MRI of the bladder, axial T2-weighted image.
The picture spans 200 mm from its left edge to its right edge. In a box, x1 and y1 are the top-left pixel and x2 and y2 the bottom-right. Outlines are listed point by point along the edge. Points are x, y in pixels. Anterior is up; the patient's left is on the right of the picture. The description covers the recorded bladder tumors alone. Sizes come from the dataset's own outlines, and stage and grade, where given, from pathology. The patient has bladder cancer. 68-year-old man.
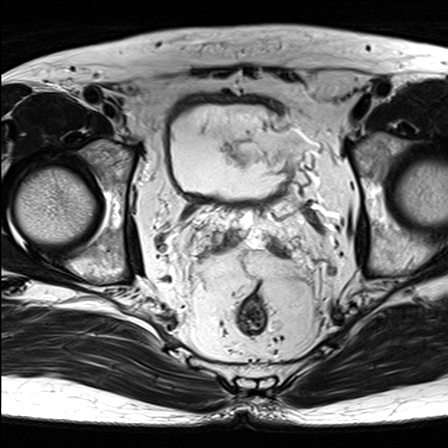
Findings: There is a bladder tumor, 21 x 12 mm on this image.
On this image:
- Bladder tumor: outline 234,139 240,143 242,150 256,151 262,157 262,160 255,163 249,170 242,170 231,163 227,164 220,150 220,142 221,140 231,142
On pathology this was non-muscle-invasive (Ta, non-invasive papillary carcinoma) and high grade.